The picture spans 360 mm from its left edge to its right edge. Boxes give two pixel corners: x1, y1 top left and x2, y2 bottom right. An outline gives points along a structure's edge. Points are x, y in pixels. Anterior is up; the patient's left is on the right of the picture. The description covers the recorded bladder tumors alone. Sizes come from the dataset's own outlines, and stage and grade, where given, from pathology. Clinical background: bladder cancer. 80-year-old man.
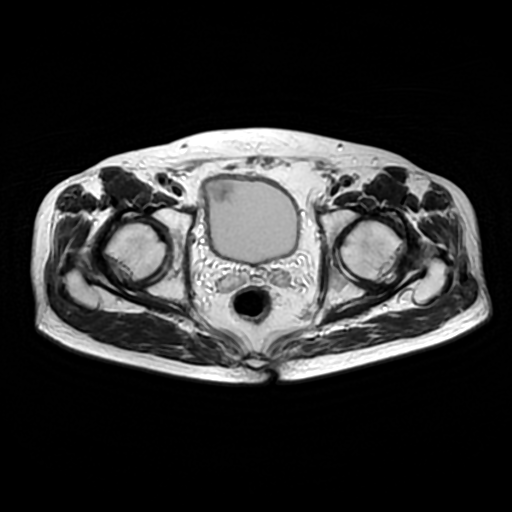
Pelvic MRI, axial T2 slice.
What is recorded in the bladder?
There is a tumor to the patient's right of the midline, 22 x 17 mm on this image.
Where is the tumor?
Box x1=204 y1=180 x2=233 y2=200.
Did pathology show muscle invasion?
Pathology: non-muscle-invasive bladder cancer, pT1, high grade.